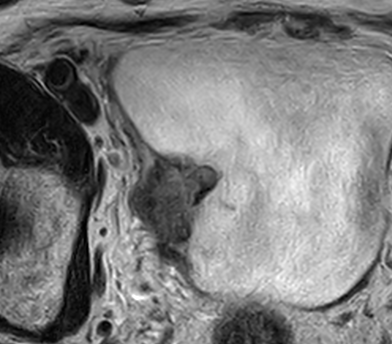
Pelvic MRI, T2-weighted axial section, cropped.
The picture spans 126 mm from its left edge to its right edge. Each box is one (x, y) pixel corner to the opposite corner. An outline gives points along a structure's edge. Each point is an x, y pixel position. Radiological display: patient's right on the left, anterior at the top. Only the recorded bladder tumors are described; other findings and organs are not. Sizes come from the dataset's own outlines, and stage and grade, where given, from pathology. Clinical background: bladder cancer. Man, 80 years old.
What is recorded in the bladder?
A mass to the patient's right of the midline measures 3.3 x 3.0 cm in this plane.
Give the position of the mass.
Box (126, 150) to (220, 247).
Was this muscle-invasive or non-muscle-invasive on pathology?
Pathology result: pT3, invading perivesical tissue; high grade.